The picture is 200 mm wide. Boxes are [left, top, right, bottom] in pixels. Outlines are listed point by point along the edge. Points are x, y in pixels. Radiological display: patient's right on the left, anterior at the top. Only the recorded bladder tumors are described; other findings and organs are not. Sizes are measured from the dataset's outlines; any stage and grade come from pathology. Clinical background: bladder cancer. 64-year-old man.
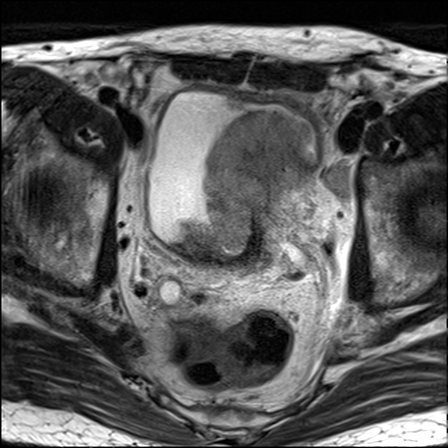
Bladder MRI, axial T2-weighted image.
Findings: A tumor is seen; it measures 70 x 48 mm on this slice.
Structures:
- Tumor: outline 256,108 303,119 318,168 262,220 247,247 224,252 207,230 199,199 202,168 213,140 235,118
Pathology: muscle-invasive bladder cancer, pT3, high grade.